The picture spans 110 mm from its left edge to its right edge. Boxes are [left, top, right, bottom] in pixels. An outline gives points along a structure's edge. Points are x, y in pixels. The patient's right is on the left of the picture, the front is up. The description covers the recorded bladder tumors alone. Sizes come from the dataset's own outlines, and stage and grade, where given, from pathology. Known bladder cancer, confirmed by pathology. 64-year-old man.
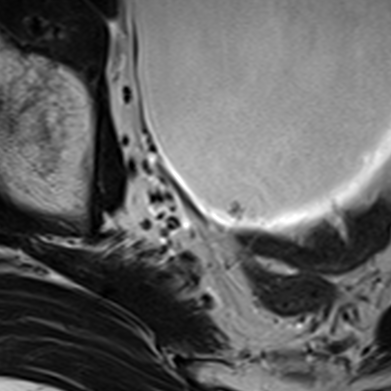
MRI of the bladder, axial T2-weighted image.
Findings: A mass is seen; it measures 6 x 6 mm on this slice.
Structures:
- Mass: box [227, 200, 242, 220]
Recorded pathology: non-muscle-invasive, Ta.